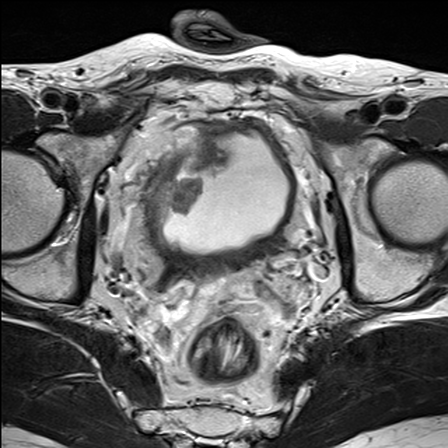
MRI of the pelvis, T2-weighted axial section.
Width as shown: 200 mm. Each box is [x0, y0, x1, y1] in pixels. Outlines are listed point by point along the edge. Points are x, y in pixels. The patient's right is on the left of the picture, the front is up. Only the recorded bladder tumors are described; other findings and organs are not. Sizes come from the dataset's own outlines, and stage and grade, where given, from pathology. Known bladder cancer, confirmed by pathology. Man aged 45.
There is a tumor to the patient's right of the midline, 2.9 x 1.7 cm on this image.
[{"name": "tumor", "at": "outline 186,175 192,178 196,175 200,179 203,185 202,195 185,216 168,212 160,220 158,226 154,221 154,200 157,195 167,181 172,178 181,179"}]
Pathology: non-muscle-invasive bladder cancer, pT1, low grade.